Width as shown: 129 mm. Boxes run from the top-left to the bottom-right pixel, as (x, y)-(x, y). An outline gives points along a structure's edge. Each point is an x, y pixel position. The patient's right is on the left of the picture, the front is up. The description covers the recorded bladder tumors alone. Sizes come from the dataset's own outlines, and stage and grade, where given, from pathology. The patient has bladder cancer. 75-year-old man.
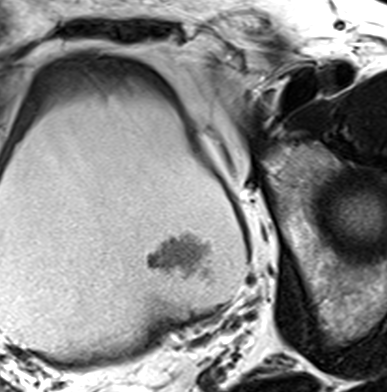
MRI of the pelvis, T2-weighted axial section, magnified view.
There is a tumor on the patient's left, 25 x 18 mm on this image.
The tumor is seen at box (146, 230)-(214, 281).
Recorded pathology: non-muscle-invasive, Ta.